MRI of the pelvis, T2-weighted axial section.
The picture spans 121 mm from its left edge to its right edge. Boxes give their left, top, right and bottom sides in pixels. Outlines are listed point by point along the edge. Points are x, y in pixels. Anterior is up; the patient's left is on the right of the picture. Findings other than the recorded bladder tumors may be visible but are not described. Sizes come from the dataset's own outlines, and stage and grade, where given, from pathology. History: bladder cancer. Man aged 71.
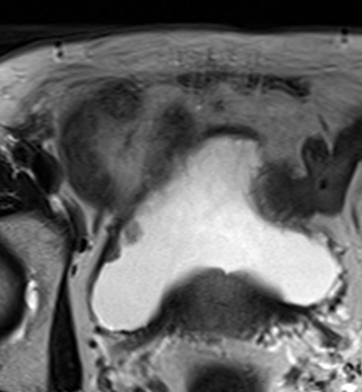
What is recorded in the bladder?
There are two recorded tumor areas on this image, sized in this plane. Area 1: 9 x 8 mm on the patient's right. Area 2: 8 x 4 mm to the patient's right of the midline.
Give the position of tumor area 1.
Box left=122, top=220, right=144, bottom=242.
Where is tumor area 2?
Box left=106, top=241, right=121, bottom=262.
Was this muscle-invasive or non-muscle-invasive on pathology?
Pathology recorded a low-grade, non-muscle-invasive tumor (pTa).